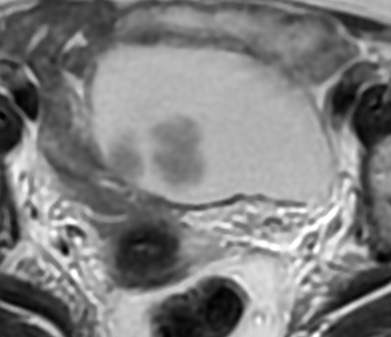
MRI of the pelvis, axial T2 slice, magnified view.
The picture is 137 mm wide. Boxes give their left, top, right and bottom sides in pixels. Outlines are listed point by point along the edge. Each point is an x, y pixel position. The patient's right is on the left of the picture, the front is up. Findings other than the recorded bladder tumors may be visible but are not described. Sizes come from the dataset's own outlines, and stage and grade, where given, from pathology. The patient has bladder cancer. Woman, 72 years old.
There are two recorded tumor areas on this image, sized in this plane. Area 1: 26 x 22 mm, largest section on another slice. Area 2: 20 x 15 mm on the patient's right.
Tumor area 1 is seen at outline (179, 113) (195, 121) (201, 129) (201, 139) (195, 151) (205, 163) (205, 169) (199, 175) (199, 181) (167, 183) (151, 155) (151, 149) (157, 147) (151, 141) (151, 129) (169, 123).
Tumor area 2 occupies outline (117, 129) (135, 129) (139, 133) (135, 147) (139, 151) (143, 179) (129, 177) (109, 165) (109, 145) (117, 137).